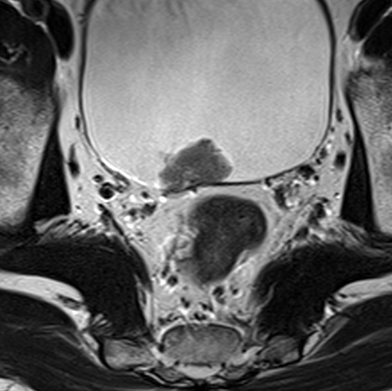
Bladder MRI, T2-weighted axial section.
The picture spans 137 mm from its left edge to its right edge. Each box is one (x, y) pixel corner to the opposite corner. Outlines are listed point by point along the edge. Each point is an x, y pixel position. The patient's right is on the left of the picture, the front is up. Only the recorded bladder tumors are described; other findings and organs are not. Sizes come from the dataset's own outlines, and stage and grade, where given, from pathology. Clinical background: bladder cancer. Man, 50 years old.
There is a tumor, 27 x 16 mm on this image.
The tumor lies at outline 199,140 209,140 227,158 229,175 216,181 197,179 177,190 168,188 158,179 161,154 175,154.
Pathology result: pTa, non-invasive papillary carcinoma; high grade.